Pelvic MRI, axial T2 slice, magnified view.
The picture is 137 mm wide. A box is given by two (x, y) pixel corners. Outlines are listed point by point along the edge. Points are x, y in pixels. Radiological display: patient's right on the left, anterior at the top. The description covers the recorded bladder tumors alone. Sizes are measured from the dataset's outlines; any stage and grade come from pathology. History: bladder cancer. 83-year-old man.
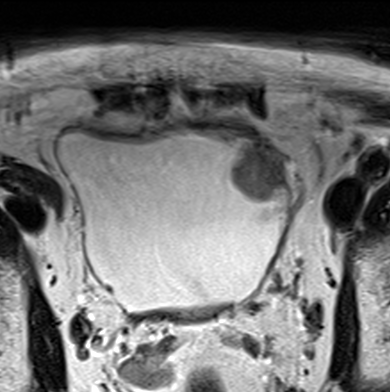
There are three recorded tumor areas on this image, sized in this plane. Area 1: 28 x 20 mm to the patient's left of the midline. Area 2: 10 x 6 mm on the patient's left, largest section on another slice. Area 3: 4 x 3 mm, below its largest section.
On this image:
- Tumor area 1: box (226, 141)-(291, 206)
- Tumor area 2: box (260, 202)-(286, 220)
- Tumor area 3: box (225, 139)-(236, 147)